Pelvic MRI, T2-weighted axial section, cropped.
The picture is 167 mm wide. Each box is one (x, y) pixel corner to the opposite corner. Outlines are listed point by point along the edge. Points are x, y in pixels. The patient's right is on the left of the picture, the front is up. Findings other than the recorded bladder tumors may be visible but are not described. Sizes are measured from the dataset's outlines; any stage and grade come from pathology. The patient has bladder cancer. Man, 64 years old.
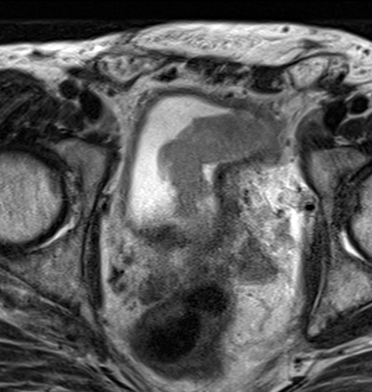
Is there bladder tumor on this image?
A bladder mass is seen; it measures 59 x 36 mm on this slice.
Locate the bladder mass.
Box (155, 110) to (276, 215).
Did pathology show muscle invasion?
Recorded pathology: muscle-invasive, T3.